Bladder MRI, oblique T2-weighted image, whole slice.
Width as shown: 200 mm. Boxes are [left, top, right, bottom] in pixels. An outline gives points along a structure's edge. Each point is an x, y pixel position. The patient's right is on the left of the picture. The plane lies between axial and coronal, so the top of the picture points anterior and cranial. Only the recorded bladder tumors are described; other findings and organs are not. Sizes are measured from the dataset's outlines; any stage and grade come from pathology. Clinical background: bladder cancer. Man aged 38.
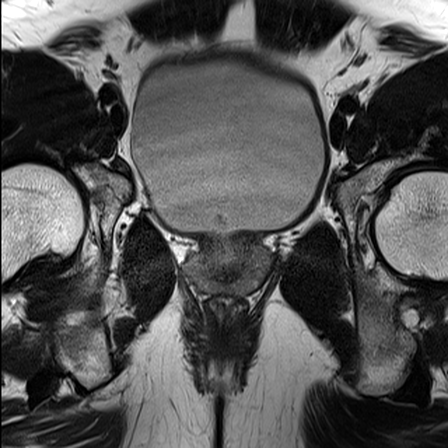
A tumor measures 6 x 6 mm in this plane. Its largest section is on another slice.
The tumor occupies box [214, 214, 226, 224].